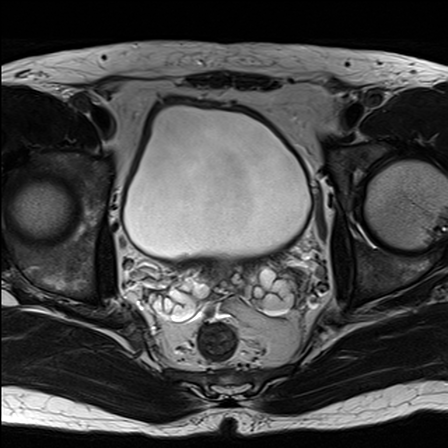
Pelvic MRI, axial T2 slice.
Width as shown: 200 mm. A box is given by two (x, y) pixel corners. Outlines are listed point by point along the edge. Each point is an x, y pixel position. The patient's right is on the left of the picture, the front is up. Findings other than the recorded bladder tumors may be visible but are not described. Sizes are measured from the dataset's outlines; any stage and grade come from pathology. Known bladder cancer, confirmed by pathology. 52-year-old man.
A mass to the patient's right of the midline measures 6 x 4 mm in this plane. It is larger on other slices.
The mass is seen at box (175, 252)-(187, 258).